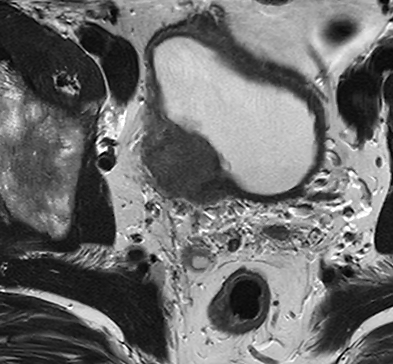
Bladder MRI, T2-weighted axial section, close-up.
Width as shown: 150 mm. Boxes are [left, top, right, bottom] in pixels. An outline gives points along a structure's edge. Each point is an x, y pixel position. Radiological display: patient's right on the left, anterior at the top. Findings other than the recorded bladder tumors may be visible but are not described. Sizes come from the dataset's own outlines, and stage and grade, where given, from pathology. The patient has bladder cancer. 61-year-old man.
[{"name": "tumor", "at": "box [140, 109, 242, 204]"}]
There is a tumor to the patient's right of the midline, 47 x 29 mm on this image.
Recorded pathology: muscle-invasive, T3.